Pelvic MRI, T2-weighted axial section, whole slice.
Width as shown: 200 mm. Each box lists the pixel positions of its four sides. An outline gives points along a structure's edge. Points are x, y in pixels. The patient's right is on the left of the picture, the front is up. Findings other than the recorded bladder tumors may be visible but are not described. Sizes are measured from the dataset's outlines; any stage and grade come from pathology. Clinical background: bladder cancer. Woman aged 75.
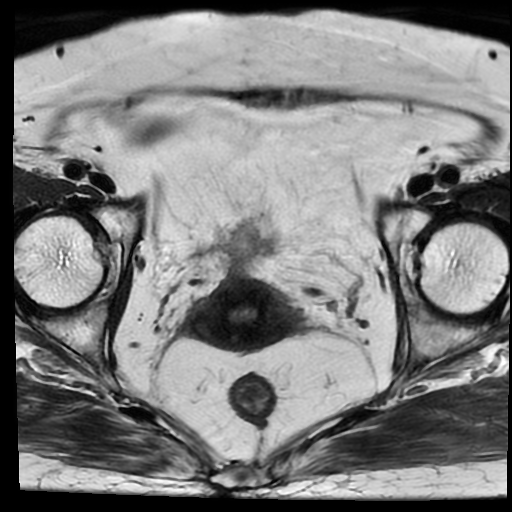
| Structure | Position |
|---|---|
| bladder mass | outline (238, 214) (257, 219) (265, 236) (274, 229) (281, 242) (279, 251) (275, 254) (258, 255) (254, 258) (254, 262) (245, 268) (233, 267) (217, 254) (213, 250) (214, 242) (224, 231) (233, 227) |
A bladder mass measures 2.7 x 2.2 cm in this plane. It is larger on other slices.